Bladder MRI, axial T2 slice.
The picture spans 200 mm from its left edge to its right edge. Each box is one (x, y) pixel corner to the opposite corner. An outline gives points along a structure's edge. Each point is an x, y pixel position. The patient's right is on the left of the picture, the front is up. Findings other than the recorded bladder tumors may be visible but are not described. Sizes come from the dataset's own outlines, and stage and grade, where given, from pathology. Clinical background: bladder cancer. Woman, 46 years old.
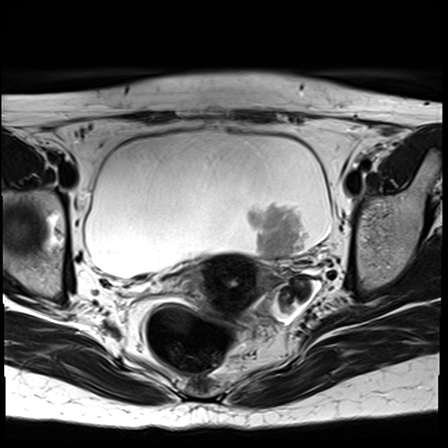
A bladder mass is seen on the patient's left; it measures 3.1 x 2.9 cm on this slice.
Positions:
- Bladder mass: outline 270,202 286,203 287,207 298,203 300,220 310,233 298,254 273,256 255,249 255,230 247,224 247,216 252,206 265,212
Pathology result: pTa, non-invasive papillary carcinoma; high grade.